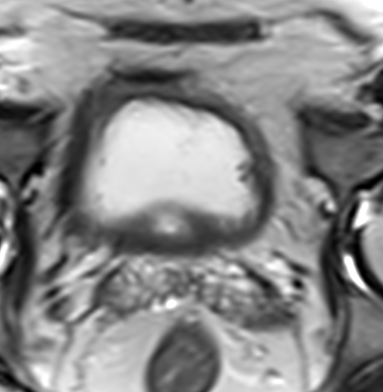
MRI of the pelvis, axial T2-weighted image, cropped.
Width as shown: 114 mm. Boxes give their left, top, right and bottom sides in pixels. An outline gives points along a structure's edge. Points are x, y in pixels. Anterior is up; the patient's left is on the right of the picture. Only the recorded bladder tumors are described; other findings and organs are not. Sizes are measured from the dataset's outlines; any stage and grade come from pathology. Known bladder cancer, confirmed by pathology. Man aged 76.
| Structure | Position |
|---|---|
| mass | box left=236, top=155, right=258, bottom=185 |
There is a mass on the patient's left, 10 x 7 mm on this image. This slice lies below its largest section.